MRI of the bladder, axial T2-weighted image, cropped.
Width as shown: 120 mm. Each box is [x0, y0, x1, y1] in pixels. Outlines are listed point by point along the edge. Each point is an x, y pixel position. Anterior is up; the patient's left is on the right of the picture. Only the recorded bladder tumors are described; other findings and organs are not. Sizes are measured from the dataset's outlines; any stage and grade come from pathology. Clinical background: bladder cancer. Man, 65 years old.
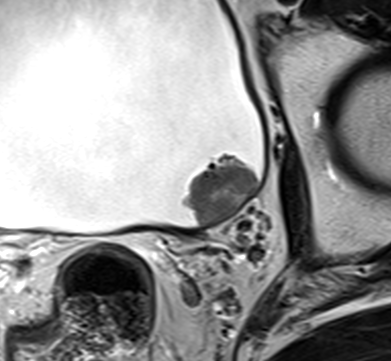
A mass to the patient's left of the midline measures 25 x 20 mm in this plane.
Mass: box [182, 153, 260, 226].
Pathology result: pT1, invading subepithelial connective tissue; high grade.